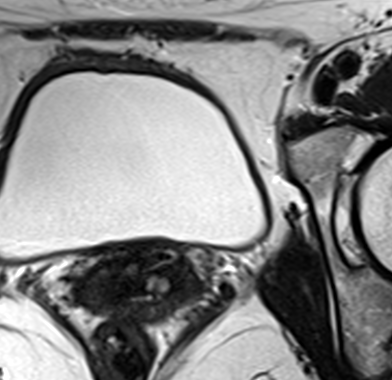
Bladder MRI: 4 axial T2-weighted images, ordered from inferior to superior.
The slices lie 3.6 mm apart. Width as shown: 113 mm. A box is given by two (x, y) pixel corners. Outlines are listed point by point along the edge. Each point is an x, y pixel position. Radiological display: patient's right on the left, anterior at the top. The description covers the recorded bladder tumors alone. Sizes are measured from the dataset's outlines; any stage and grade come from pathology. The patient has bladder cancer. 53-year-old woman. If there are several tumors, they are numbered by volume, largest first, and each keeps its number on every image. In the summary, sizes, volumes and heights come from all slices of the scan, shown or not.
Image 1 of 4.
The slice passes just below the recorded tumor.
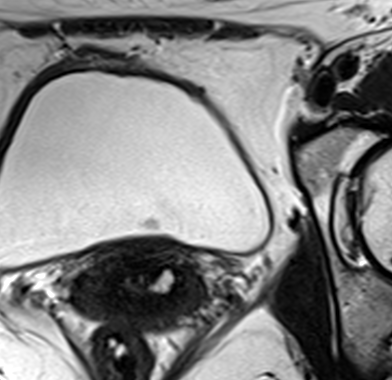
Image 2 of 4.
There is a mass, 7 x 5 mm on this image. Position: mass box (136, 214)-(159, 228).
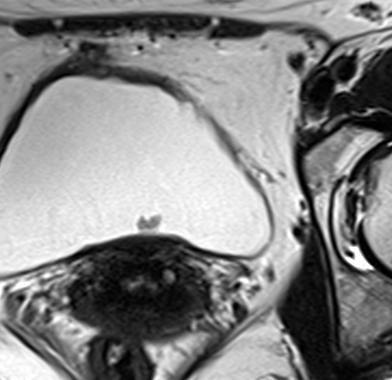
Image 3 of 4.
A mass is seen; it measures 9 x 7 mm on this slice. Position: mass box (136, 214)-(161, 233).
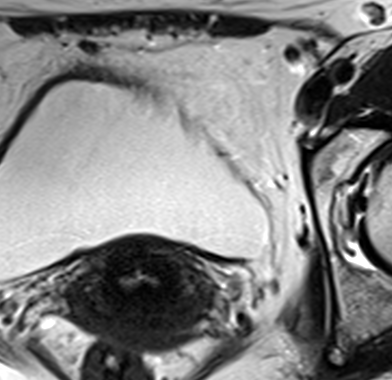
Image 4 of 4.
The slice passes just above the recorded tumor.
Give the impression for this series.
- A single bladder tumor is recorded.
- The tumor: 9 x 7 mm; largest cross-section at or near image 3.
- On pathology this was non-muscle-invasive (Ta, non-invasive papillary carcinoma) and low grade.